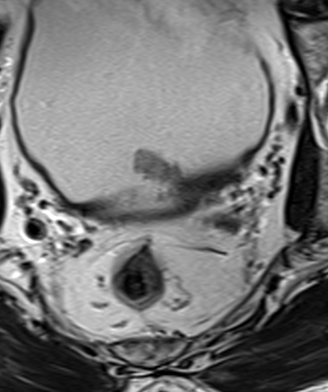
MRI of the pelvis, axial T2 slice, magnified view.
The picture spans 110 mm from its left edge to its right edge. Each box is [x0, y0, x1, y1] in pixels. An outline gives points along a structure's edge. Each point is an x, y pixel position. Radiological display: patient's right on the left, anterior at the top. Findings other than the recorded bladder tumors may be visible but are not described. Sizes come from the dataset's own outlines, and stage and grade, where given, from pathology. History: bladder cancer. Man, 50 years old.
There is a mass, 26 x 15 mm on this image.
[{"name": "mass", "at": "outline 139,148 148,148 168,163 182,163 183,172 193,170 195,174 202,176 202,182 195,191 189,193 189,196 182,198 182,204 163,202 157,198 167,193 167,187 157,180 140,178 137,174 133,165 133,150"}]
On pathology this was non-muscle-invasive (Ta, non-invasive papillary carcinoma) and low grade.